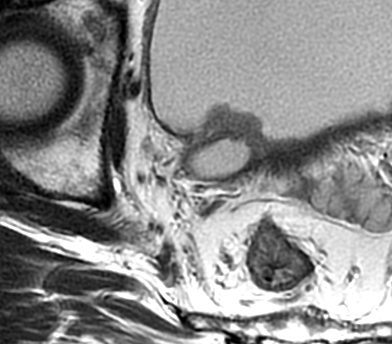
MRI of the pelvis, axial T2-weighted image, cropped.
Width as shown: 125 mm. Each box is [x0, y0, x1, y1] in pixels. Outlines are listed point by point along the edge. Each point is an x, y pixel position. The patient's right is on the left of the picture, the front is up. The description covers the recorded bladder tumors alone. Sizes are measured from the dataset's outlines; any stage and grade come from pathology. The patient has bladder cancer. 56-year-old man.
A tumor is seen to the patient's right of the midline; it measures 2.0 x 1.1 cm on this slice.
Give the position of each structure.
The tumor is seen at outline 220,102 228,103 235,111 250,113 258,118 262,132 251,136 240,132 203,131 207,111.
Recorded pathology: muscle-invasive, T2.